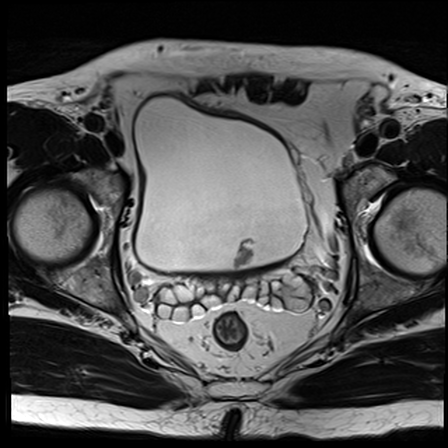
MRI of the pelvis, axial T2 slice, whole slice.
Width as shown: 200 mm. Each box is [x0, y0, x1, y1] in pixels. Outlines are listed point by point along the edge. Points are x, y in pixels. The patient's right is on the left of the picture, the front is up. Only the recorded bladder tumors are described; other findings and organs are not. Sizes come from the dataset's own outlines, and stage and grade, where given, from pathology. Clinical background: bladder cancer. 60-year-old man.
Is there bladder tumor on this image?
A bladder mass measures 17 x 8 mm in this plane.
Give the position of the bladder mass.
Box [234, 238, 252, 271].
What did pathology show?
Recorded pathology: non-muscle-invasive, Ta.